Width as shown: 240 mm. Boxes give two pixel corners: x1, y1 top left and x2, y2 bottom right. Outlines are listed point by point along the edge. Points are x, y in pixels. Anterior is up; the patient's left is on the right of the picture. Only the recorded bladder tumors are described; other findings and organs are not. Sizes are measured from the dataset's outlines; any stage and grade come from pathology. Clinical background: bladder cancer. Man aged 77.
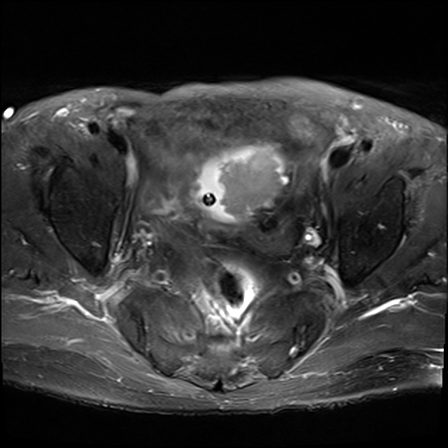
MRI of the bladder, axial T2 slice, full field of view.
There is a tumor, 4.2 x 3.5 cm on this image.
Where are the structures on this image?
The tumor is seen at outline 263,149 275,154 279,165 282,177 279,193 263,210 240,216 228,214 220,203 219,171 221,165 230,160 245,158.
Recorded pathology: muscle-invasive, T4.